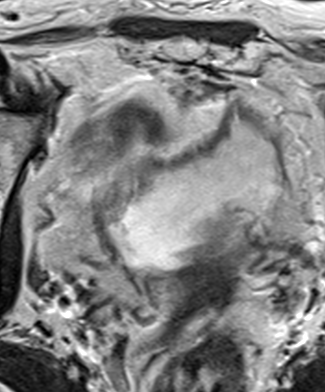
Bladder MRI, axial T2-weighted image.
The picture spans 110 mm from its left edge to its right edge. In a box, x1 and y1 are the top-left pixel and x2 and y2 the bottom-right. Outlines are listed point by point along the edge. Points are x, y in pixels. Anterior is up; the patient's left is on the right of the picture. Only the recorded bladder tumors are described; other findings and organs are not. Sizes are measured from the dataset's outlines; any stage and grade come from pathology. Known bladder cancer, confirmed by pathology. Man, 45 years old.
The mass lies at box x1=102 y1=165 x2=156 y2=225.
A mass on the patient's right measures 2.6 x 1.2 cm in this plane.
Recorded pathology: non-muscle-invasive, T1.